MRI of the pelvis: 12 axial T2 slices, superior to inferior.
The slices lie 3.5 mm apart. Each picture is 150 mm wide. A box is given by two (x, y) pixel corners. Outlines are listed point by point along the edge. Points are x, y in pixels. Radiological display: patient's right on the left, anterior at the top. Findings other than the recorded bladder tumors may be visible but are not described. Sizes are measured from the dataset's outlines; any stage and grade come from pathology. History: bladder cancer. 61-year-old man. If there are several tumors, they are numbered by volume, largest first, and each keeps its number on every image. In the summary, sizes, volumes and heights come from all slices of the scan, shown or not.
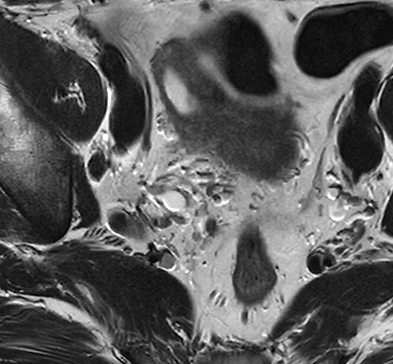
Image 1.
This image lies above the recorded tumor.
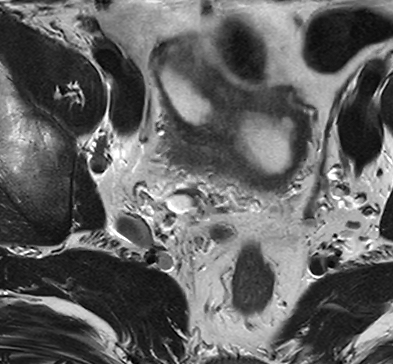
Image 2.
A tumor to the patient's right of the midline measures 37 x 19 mm in this plane. It is larger on other slices. Position: tumor box (162, 106)-(240, 168).
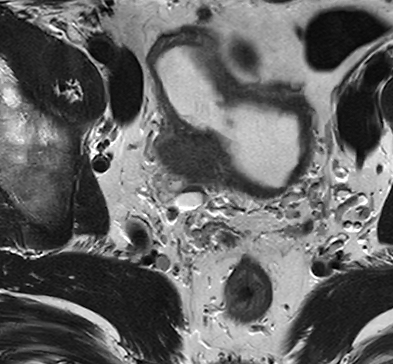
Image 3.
There is a tumor on the patient's right, 43 x 24 mm on this image. Position: tumor box (154, 98)-(236, 185).
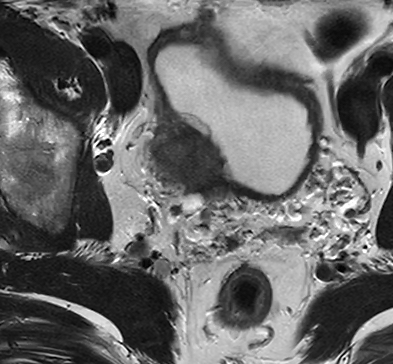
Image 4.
A tumor is seen to the patient's right of the midline; it measures 43 x 27 mm on this slice. Position: tumor box (148, 101)-(233, 191).
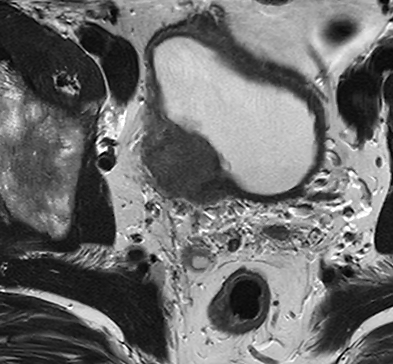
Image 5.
A tumor on the patient's right measures 47 x 29 mm in this plane. Position: tumor box (140, 109)-(242, 204).
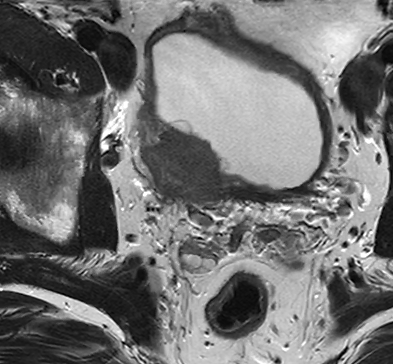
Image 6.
A tumor to the patient's right of the midline measures 50 x 27 mm in this plane. Position: tumor box (140, 114)-(253, 200).
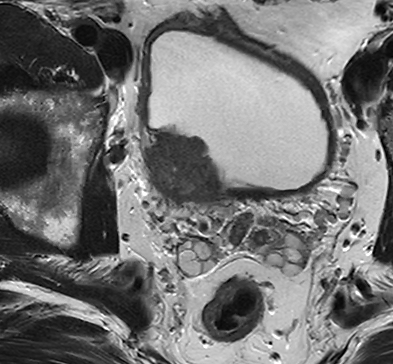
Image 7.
There is a tumor on the patient's right, 38 x 25 mm on this image. Position: tumor box (145, 124)-(223, 202).
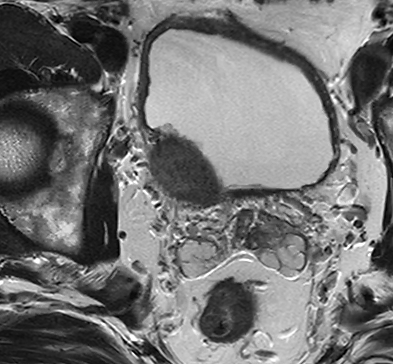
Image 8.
A tumor on the patient's right measures 39 x 22 mm in this plane. Position: tumor box (148, 123)-(220, 206).
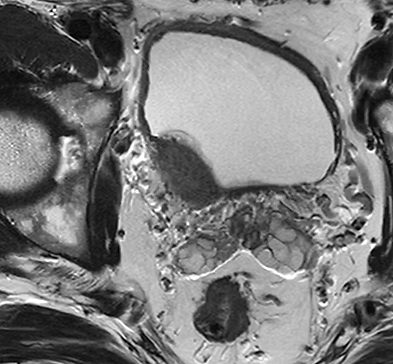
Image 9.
A tumor is seen to the patient's right of the midline; it measures 35 x 21 mm on this slice. Position: tumor box (153, 130)-(220, 211).
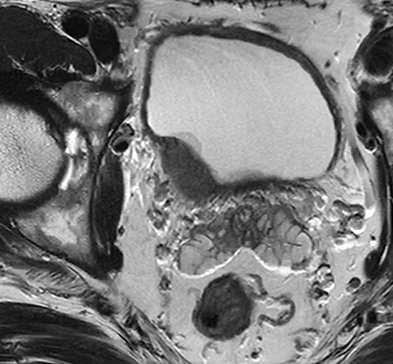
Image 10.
A tumor is seen to the patient's right of the midline; it measures 30 x 19 mm on this slice. It is larger on other slices. Position: tumor box (159, 137)-(214, 210).
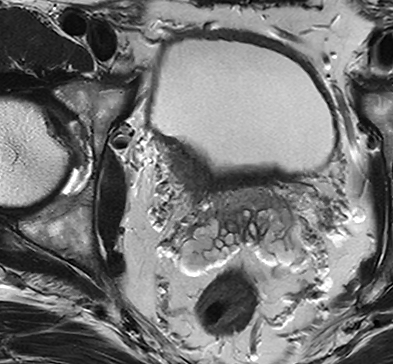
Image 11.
There is a tumor to the patient's right of the midline, 25 x 15 mm on this image. It is larger on other slices. Position: tumor box (164, 139)-(211, 201).
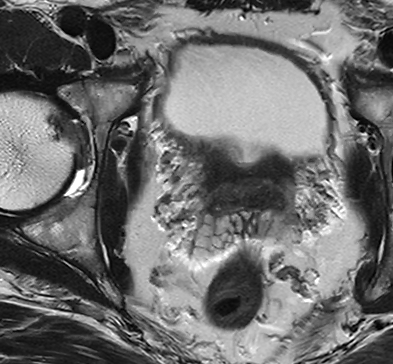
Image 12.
This image lies below the recorded tumor.
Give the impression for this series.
There is one recorded bladder tumor. The tumor: 47 x 29 x 35 mm on the patient's right, about 21 mL; largest cross-section at or near image 5. Pathology recorded a high-grade, muscle-invasive tumor (pT3).